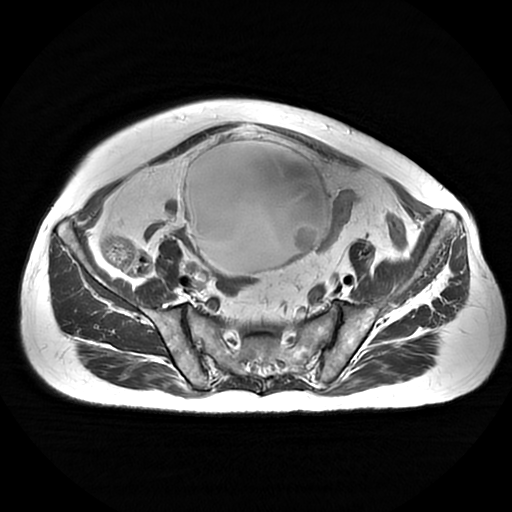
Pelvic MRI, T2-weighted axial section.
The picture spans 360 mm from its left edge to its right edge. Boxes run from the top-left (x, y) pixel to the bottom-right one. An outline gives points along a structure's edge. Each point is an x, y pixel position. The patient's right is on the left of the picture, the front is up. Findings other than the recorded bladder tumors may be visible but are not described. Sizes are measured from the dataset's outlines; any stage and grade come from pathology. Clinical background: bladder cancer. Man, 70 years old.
There is a mass on the patient's left, 2.0 x 1.9 cm on this image.
Mass: outline 301,226 310,227 317,231 316,238 309,252 303,252 293,243 295,241 295,234 298,233.
On pathology this was non-muscle-invasive (T1, invading subepithelial connective tissue) and high grade.